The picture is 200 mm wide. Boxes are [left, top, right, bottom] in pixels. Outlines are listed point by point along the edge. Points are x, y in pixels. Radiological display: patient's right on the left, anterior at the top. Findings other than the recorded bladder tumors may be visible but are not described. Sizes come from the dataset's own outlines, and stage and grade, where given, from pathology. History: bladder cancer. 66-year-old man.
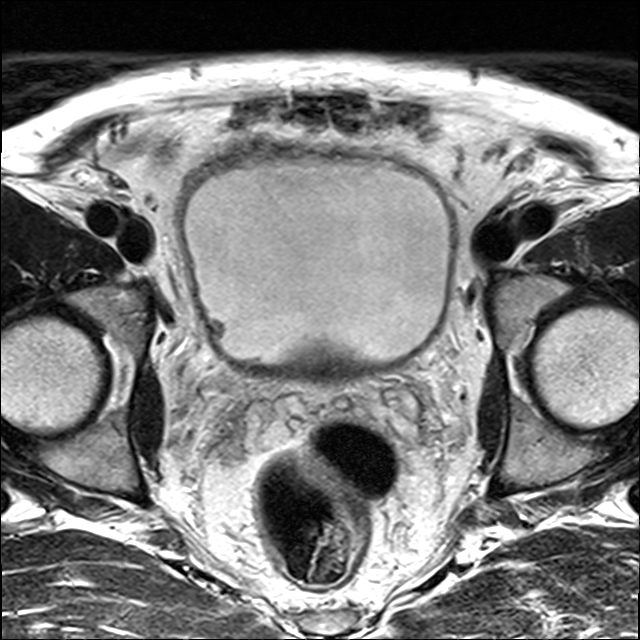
MRI of the bladder, axial T2-weighted image.
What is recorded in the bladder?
There is a mass on the patient's right, 8 x 5 mm on this image. This slice lies below its largest section.
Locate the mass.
Box [209, 320, 223, 345].